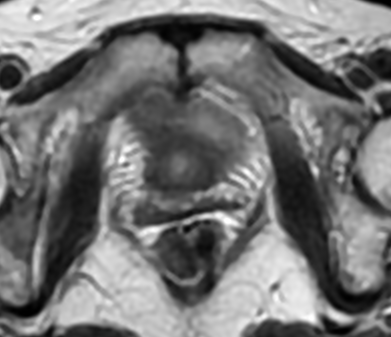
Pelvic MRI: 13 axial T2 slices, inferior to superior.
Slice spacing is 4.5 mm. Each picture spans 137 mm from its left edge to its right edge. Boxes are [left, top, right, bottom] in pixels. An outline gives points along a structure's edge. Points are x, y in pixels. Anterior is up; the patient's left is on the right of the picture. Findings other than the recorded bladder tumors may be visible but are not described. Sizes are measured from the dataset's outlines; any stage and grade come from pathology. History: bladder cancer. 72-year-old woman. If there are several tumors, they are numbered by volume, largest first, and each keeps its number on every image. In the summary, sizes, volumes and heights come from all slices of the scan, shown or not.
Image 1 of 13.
The slice passes just below the recorded tumor.
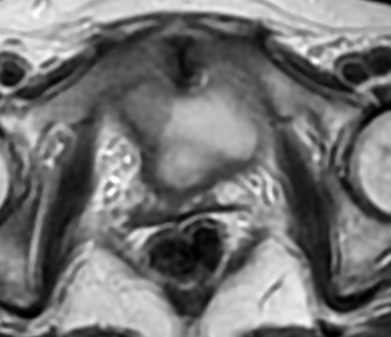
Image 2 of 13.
There is a bladder mass, 2.4 x 2.1 cm on this image. It is larger on other slices. Position: bladder mass box [114, 80, 171, 145].
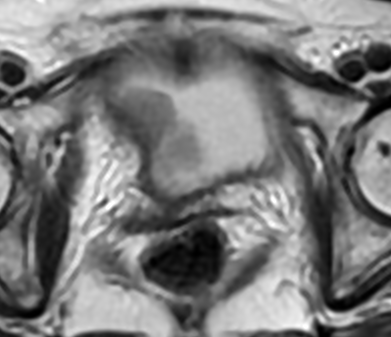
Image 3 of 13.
A bladder mass measures 4.1 x 2.7 cm in this plane. Its largest section is on another slice. Position: bladder mass box [104, 86, 199, 181].
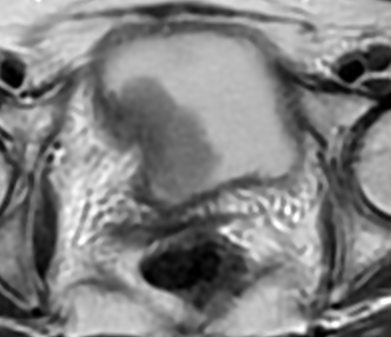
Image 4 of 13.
A bladder mass measures 4.9 x 3.9 cm in this plane. Position: bladder mass box [92, 78, 221, 207].
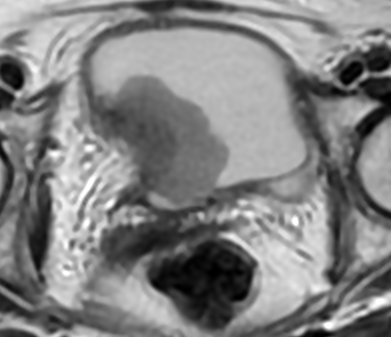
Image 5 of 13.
A bladder mass measures 5.2 x 4.2 cm in this plane. Position: bladder mass box [92, 78, 228, 199].
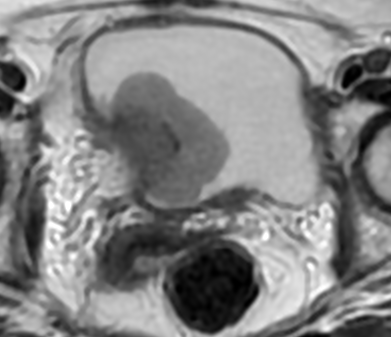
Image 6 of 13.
A bladder mass is seen; it measures 5.3 x 4.2 cm on this slice. Position: bladder mass box [82, 76, 228, 203].
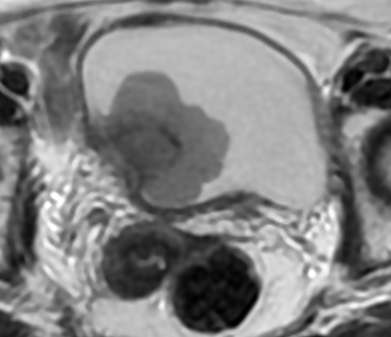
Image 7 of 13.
There is a bladder mass, 5.1 x 4.6 cm on this image. Position: bladder mass box [90, 70, 230, 207].
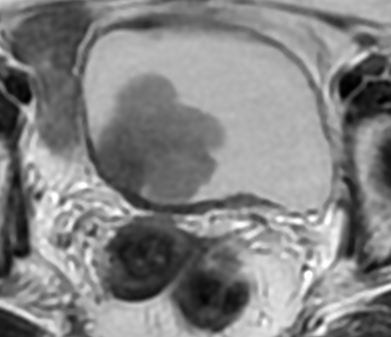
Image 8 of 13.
A bladder mass is seen; it measures 4.8 x 4.7 cm on this slice. Position: bladder mass box [98, 72, 228, 203].
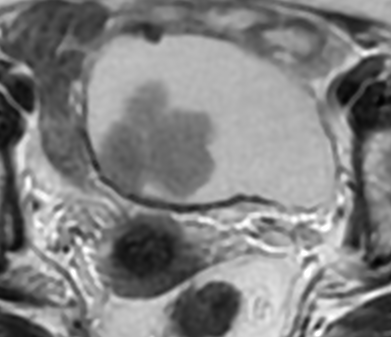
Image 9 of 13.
A bladder mass is seen; it measures 4.5 x 4.3 cm on this slice. Position: bladder mass box [96, 78, 219, 195].
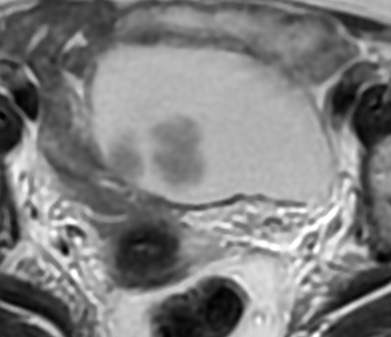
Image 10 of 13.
Two tumor areas are recorded; sizes are in this plane. Tumor (larger area) at box [150, 112, 205, 183]: 2.6 x 2.2 cm, above its largest section. Tumor (smaller area) at box [106, 128, 143, 179]: 2.0 x 1.5 cm on the patient's right.
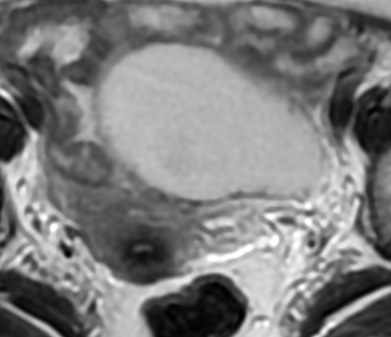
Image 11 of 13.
This image lies between recorded tumor areas.
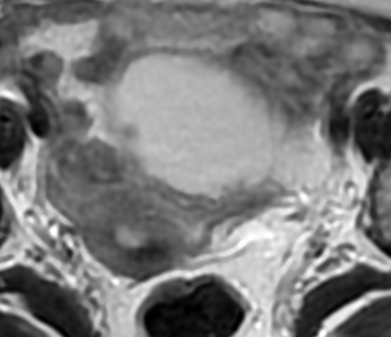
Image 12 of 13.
A bladder mass is seen on the patient's right; it measures 8 x 5 mm on this slice. It is larger on other slices. Position: bladder mass box [122, 126, 139, 141].
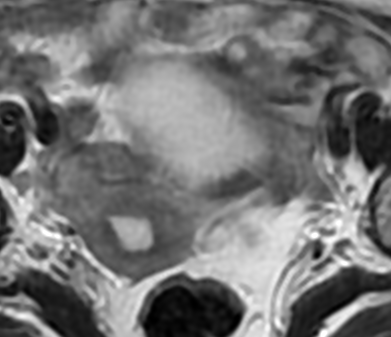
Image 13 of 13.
This image lies above the recorded tumor.
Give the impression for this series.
A single bladder tumor is recorded. The tumor: 5.1 x 4.6 x 4.5 cm, about 43 mL; largest cross-section at or near image 7. Recorded pathology: muscle-invasive, T2.